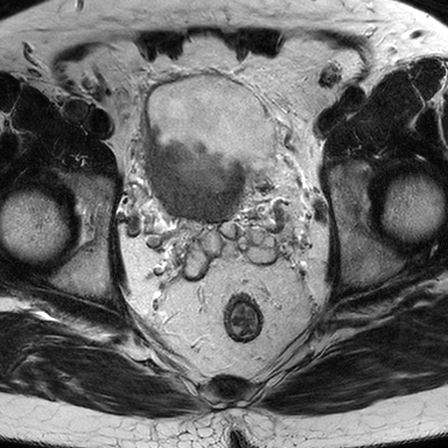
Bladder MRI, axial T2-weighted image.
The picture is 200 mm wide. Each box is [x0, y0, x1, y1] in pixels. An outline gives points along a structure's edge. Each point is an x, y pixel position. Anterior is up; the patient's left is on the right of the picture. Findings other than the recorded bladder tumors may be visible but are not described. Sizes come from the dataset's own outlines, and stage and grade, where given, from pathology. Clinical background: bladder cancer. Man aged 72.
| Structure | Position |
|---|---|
| bladder tumor | outline 153,127 163,139 196,140 217,148 219,161 237,158 243,162 244,187 229,223 214,225 177,216 160,203 146,169 146,142 |
There is a bladder tumor, 55 x 41 mm on this image.
Pathology: muscle-invasive bladder cancer, pT4, high grade.